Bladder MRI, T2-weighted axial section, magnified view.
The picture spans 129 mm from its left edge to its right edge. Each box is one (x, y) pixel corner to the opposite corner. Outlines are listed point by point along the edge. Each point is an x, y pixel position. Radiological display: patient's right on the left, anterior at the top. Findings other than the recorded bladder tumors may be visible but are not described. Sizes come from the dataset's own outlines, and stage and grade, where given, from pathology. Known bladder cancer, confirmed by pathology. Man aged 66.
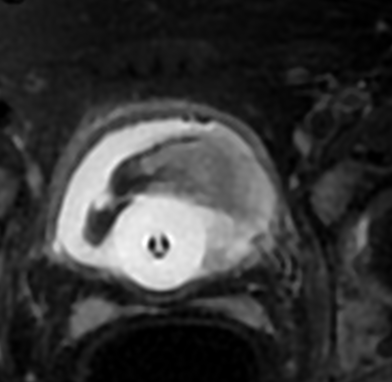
Findings: A bladder mass on the patient's left measures 2.2 x 2.0 cm in this plane. Its largest section is on another slice.
Structures:
- Bladder mass: outline 204,210 230,215 255,228 253,240 232,262 208,272 200,264 200,236 195,225